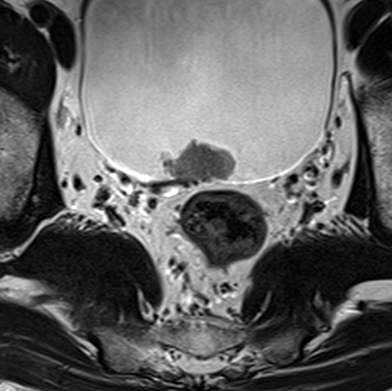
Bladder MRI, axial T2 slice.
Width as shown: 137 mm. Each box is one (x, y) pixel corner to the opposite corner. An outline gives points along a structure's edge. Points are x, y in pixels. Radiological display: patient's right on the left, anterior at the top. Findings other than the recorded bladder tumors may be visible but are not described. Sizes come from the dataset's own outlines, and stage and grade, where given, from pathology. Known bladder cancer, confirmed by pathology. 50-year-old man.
A mass is seen; it measures 27 x 14 mm on this slice.
The mass lies at box (161, 139) to (235, 178).
Pathology recorded a high-grade, non-muscle-invasive tumor (pTa).